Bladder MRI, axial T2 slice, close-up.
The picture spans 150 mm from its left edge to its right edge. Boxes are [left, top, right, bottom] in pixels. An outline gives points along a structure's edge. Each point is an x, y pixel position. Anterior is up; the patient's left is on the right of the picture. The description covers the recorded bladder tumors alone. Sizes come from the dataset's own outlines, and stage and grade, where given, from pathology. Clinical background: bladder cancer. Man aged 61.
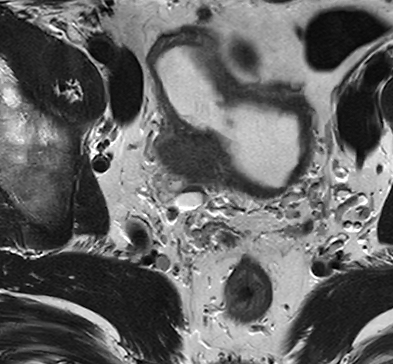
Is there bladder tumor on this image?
There is a tumor to the patient's right of the midline, 43 x 24 mm on this image.
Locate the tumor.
Outline 162,98 178,114 207,125 227,143 227,155 236,172 233,182 191,185 181,181 159,158 154,149 164,128 157,111.
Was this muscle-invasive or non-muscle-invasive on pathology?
Pathology recorded a high-grade, muscle-invasive tumor (pT3).